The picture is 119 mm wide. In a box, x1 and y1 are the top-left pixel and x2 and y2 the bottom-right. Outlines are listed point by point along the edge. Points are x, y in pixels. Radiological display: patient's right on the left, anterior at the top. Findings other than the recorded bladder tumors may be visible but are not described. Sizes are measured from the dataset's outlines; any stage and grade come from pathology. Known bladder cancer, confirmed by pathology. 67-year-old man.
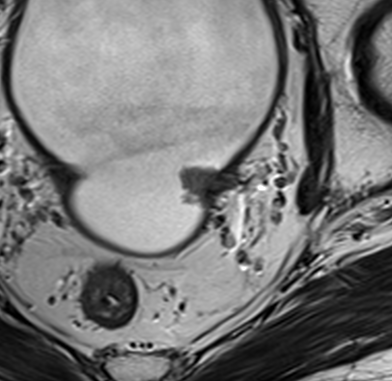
Bladder MRI, axial T2 slice, close-up.
There is a bladder tumor on the patient's left, 1.5 x 1.5 cm on this image.
Positions:
- Bladder tumor: outline 184,166 211,166 215,172 219,172 207,197 207,207 182,201 180,195 184,189 180,184 178,172
Pathology result: pTa, non-invasive papillary carcinoma; low grade.